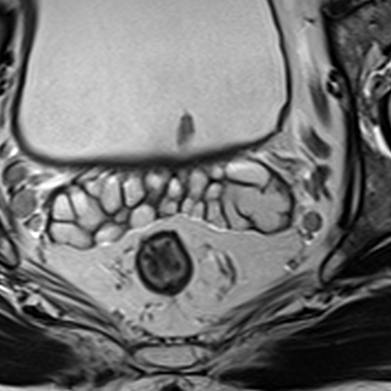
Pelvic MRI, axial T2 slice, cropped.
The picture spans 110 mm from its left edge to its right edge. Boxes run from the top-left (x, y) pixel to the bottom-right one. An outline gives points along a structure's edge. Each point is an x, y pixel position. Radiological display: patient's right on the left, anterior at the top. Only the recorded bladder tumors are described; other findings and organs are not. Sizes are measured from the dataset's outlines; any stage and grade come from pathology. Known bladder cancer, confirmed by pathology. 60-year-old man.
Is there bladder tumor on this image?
There is a bladder mass, 11 x 6 mm on this image.
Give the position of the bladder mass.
Box (176, 109) to (195, 146).
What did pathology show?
Recorded pathology: non-muscle-invasive, Ta.